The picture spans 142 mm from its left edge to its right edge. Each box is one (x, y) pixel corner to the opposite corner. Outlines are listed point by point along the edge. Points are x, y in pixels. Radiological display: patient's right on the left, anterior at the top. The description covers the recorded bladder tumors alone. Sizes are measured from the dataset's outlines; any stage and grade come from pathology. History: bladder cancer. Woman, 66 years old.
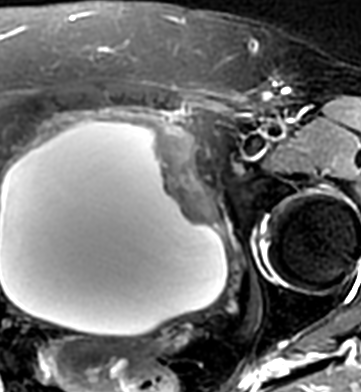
MRI of the pelvis, axial T2 slice, close-up.
A bladder mass to the patient's left of the midline measures 55 x 25 mm in this plane.
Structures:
- Bladder mass: outline 143,120 152,120 199,142 192,160 204,177 215,183 213,202 224,233 211,222 181,222 177,204 160,186 156,135 142,124
On pathology this was muscle-invasive (T2, invading muscle) and high grade.